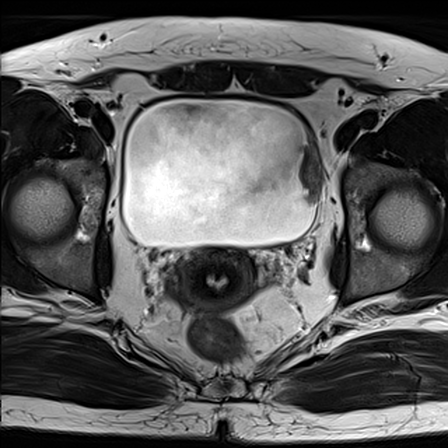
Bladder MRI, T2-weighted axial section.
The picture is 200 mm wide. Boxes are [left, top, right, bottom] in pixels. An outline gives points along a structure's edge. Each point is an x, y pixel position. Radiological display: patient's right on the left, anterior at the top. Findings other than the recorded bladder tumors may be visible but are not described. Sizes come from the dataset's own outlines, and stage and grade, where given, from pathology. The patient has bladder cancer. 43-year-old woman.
There is a mass on the patient's left, 30 x 10 mm on this image.
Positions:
- Mass: box [297, 140, 318, 206]
Pathology result: pT2, invading muscle; high grade.